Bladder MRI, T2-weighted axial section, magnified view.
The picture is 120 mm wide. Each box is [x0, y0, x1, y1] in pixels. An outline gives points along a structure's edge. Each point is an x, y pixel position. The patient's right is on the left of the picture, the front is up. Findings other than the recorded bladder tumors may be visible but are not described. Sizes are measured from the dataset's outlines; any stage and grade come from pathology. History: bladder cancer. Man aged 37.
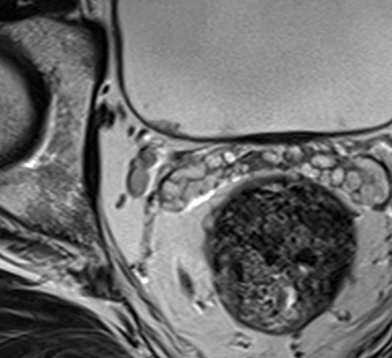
A tumor is seen on the patient's right; it measures 11 x 4 mm on this slice.
[{"name": "tumor", "at": "box [147, 118, 180, 129]"}]
On pathology this was non-muscle-invasive (Ta, non-invasive papillary carcinoma) and low grade.